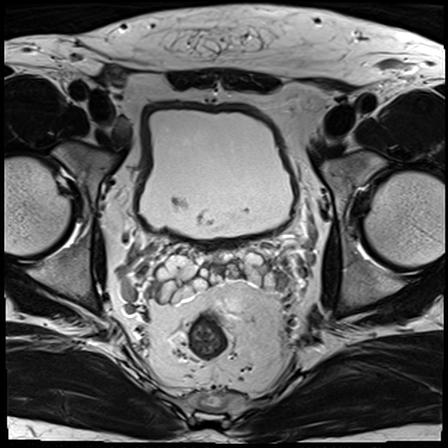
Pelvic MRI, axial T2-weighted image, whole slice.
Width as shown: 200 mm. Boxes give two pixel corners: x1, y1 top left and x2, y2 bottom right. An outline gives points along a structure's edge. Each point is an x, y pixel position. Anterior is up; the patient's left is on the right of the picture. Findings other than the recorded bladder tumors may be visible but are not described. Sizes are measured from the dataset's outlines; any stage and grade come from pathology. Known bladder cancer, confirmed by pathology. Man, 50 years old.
There are three recorded tumor areas on this image, sized in this plane. Area 1: 9 x 8 mm on the patient's right, largest section on another slice. Area 2: 9 x 8 mm. Area 3: 3 x 3 mm.
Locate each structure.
Tumor area 1 is seen at box x1=172 y1=197 x2=187 y2=213.
Tumor area 2 occupies box x1=196 y1=209 x2=213 y2=224.
Tumor area 3 lies at box x1=242 y1=207 x2=248 y2=213.